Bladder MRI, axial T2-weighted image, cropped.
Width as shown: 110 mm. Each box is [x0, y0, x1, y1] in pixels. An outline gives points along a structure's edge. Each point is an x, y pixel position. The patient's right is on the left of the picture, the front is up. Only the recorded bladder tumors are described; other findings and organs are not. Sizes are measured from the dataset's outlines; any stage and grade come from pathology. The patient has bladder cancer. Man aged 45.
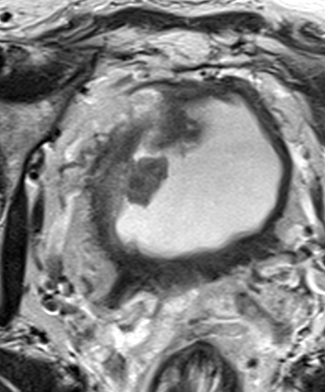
There is a mass to the patient's right of the midline, 29 x 17 mm on this image.
Mass: outline 146,154 154,158 159,154 165,159 169,167 167,180 145,207 122,202 111,213 109,220 104,215 104,187 108,180 121,161 128,158 139,159.
Pathology: non-muscle-invasive bladder cancer, pT1, low grade.